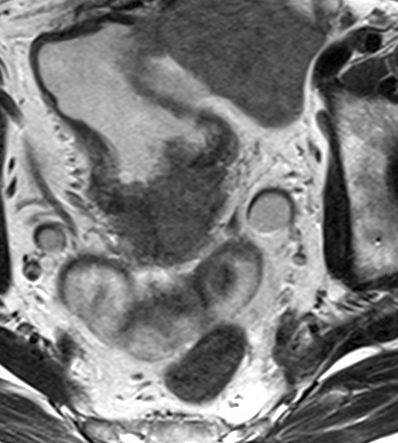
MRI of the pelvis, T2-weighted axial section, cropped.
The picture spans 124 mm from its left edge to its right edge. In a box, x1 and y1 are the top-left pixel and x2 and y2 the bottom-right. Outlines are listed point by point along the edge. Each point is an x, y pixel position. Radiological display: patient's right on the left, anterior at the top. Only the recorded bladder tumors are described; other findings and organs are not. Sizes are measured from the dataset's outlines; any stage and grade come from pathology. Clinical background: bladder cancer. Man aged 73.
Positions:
- Bladder mass: outline 170,139 204,142 223,167 220,188 225,198 215,221 195,243 159,262 144,263 122,246 110,228 105,190 119,180 143,180 157,150
A bladder mass measures 43 x 36 mm in this plane.
Pathology result: pT3, invading perivesical tissue; high grade.